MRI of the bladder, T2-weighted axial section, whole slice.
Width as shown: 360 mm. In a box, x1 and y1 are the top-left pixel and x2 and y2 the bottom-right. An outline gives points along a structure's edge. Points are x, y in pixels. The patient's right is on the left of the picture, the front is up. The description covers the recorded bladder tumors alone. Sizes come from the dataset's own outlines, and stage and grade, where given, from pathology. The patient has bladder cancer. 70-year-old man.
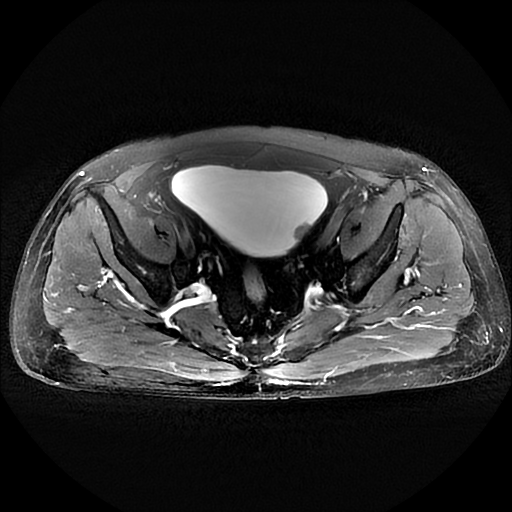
[{"name": "bladder tumor", "at": "box x1=294 y1=221 x2=311 y2=240"}]
A bladder tumor on the patient's left measures 1.6 x 1.0 cm in this plane.
Pathology recorded a low-grade, non-muscle-invasive tumor (pTa).